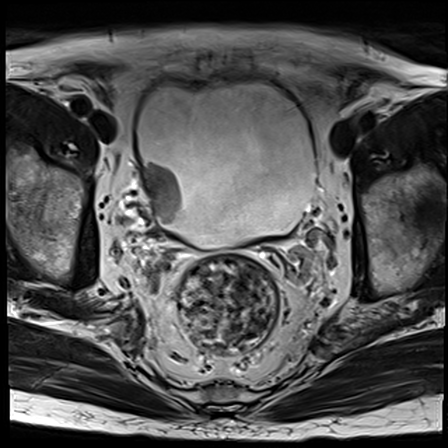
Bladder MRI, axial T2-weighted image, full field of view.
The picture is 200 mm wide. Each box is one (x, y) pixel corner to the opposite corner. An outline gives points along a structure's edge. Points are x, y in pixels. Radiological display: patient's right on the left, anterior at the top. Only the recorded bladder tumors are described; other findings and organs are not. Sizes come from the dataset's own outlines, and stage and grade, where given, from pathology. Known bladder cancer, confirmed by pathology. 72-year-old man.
A bladder mass on the patient's right measures 30 x 16 mm in this plane.
The bladder mass occupies outline 149,161 168,167 178,181 182,206 170,224 161,223 161,219 154,216 157,198 143,177 143,170.
Recorded pathology: non-muscle-invasive, T1.